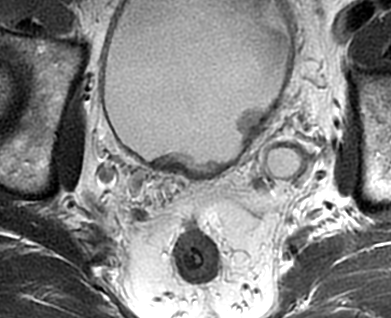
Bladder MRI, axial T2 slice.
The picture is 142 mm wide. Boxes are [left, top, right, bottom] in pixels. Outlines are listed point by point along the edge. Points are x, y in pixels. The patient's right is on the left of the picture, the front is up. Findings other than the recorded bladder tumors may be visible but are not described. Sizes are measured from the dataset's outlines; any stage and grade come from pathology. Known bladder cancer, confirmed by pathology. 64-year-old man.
There are two recorded tumor areas on this image, sized in this plane. Area 1: 2.9 x 0.8 cm. Area 2: 1.5 x 0.8 cm.
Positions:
- Tumor area 1: outline 171,153 180,153 190,156 191,163 195,166 201,166 207,162 216,163 227,159 230,160 207,173 184,166 171,165 166,167 155,167 152,165 154,159
- Tumor area 2: outline 251,107 264,109 267,112 244,144 242,142 242,132 236,128 235,124 242,111
Pathology recorded a high-grade, muscle-invasive tumor (pT2).